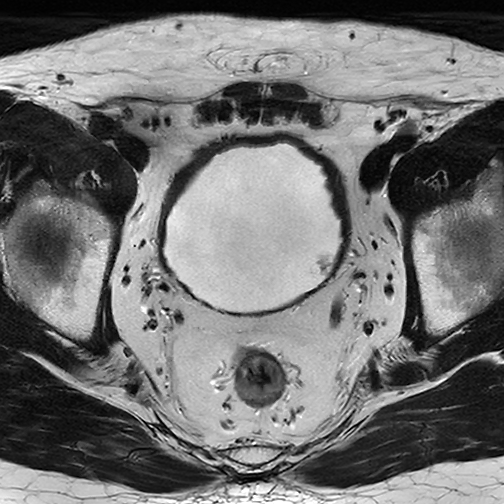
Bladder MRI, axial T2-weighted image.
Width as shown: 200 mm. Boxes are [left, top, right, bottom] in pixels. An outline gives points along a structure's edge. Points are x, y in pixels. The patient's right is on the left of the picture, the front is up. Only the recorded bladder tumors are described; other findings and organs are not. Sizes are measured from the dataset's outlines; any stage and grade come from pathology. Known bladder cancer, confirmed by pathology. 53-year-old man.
The mass occupies box [314, 253, 331, 274].
A mass on the patient's left measures 9 x 8 mm in this plane. This slice lies above its largest section.